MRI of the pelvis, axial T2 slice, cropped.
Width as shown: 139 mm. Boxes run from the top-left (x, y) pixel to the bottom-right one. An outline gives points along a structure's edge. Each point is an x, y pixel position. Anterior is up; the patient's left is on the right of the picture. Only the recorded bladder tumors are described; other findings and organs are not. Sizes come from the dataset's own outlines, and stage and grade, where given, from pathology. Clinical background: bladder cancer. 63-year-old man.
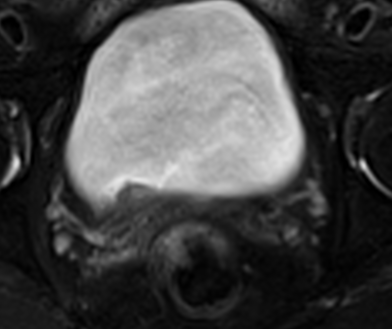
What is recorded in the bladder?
A bladder mass to the patient's right of the midline measures 16 x 8 mm in this plane. This slice lies below its largest section.
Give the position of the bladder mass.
Box (111, 178) to (153, 200).